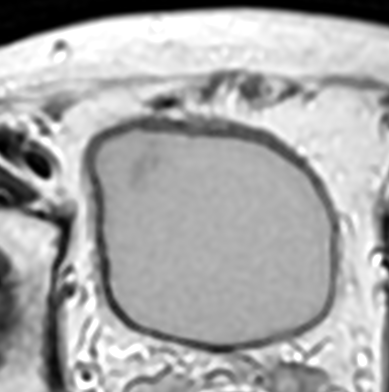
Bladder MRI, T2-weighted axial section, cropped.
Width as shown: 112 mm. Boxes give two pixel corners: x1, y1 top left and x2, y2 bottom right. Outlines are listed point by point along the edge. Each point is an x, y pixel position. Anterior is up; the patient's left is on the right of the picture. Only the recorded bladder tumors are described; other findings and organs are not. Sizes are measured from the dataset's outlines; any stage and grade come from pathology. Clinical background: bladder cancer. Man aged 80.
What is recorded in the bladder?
There are two recorded tumor areas on this image, sized in this plane. Area 1: 13 x 6 mm to the patient's right of the midline, larger on other slices. Area 2: 14 x 7 mm to the patient's right of the midline. Some of the recorded areas overlap.
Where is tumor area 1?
Outline 145,153 157,153 160,160 145,172 145,189 138,192 128,184 128,179 140,165.
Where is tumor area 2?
Box x1=127 y1=142 x2=156 y2=183.
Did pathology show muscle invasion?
Pathology, the same for each: non-muscle-invasive, pT1, high grade.